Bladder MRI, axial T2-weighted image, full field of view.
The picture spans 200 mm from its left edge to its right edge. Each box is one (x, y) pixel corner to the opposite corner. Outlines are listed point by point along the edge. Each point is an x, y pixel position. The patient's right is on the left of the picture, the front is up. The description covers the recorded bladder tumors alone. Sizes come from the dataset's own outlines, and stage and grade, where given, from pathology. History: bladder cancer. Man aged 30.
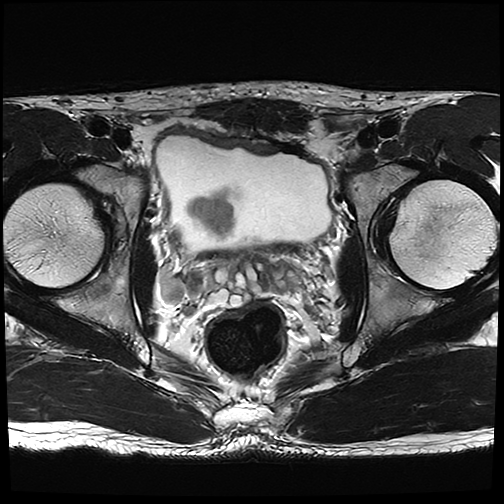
Findings: A tumor measures 21 x 14 mm in this plane. Its largest section is on another slice.
On this image:
- Tumor: outline 199,195 220,197 231,203 234,220 230,234 226,238 217,236 187,213 187,204